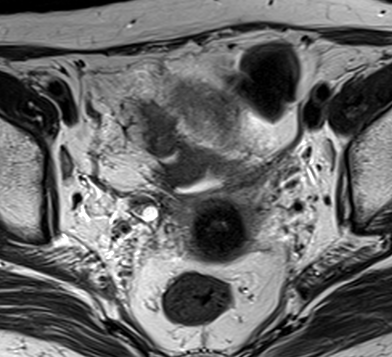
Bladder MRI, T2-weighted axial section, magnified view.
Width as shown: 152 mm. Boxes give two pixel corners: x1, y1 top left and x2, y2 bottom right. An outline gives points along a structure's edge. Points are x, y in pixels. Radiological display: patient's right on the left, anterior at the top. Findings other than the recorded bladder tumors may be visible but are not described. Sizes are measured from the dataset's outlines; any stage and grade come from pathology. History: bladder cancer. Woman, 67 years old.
There is a bladder tumor, 4.0 x 2.4 cm on this image. It is larger on other slices.
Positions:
- Bladder tumor: outline 190,73 224,87 240,100 245,108 243,150 235,151 221,142 200,139 182,127 177,114 166,103 164,90 171,77